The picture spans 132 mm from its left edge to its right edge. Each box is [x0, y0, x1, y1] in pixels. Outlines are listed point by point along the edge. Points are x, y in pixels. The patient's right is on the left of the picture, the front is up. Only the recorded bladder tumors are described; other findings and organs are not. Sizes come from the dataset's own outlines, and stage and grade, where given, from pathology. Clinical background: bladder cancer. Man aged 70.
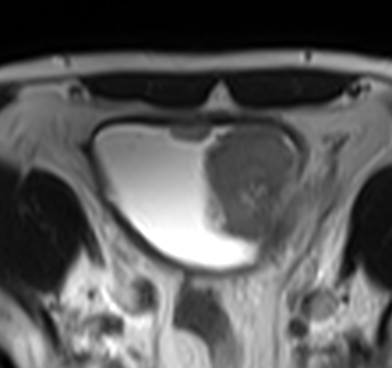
Pelvic MRI, T2-weighted axial section, close-up.
Two tumor areas are recorded; sizes are in this plane. Area 1: 4.0 x 3.0 cm. Area 2: 1.4 x 0.5 cm.
Positions:
- Tumor area 1: outline 241,125 273,128 291,153 294,181 277,196 263,238 241,238 227,227 224,203 206,174 210,146
- Tumor area 2: box [170, 127, 211, 137]
Pathology result: pT2, invading muscle; high grade.